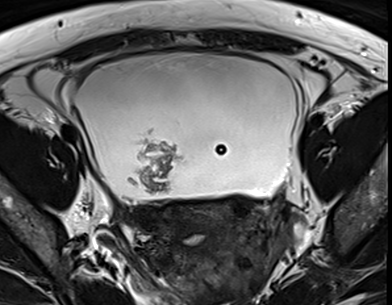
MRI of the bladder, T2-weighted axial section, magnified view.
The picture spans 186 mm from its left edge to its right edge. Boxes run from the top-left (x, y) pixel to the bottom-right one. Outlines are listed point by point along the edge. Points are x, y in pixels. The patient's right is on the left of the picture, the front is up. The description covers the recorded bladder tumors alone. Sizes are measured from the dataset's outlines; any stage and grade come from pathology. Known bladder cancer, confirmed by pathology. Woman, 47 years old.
Tumor area 1 is seen at outline 147,126 153,126 154,129 151,134 153,142 167,138 170,141 178,141 182,149 182,163 169,175 171,188 165,195 142,191 141,179 133,171 145,169 145,163 138,162 136,158 140,150 136,142 145,134.
Tumor area 2 is seen at box (126, 174) to (137, 190).
There are two recorded tumor areas on this image, sized in this plane. Area 1: 34 x 26 mm, above its largest section. Area 2: 9 x 4 mm to the patient's right of the midline.